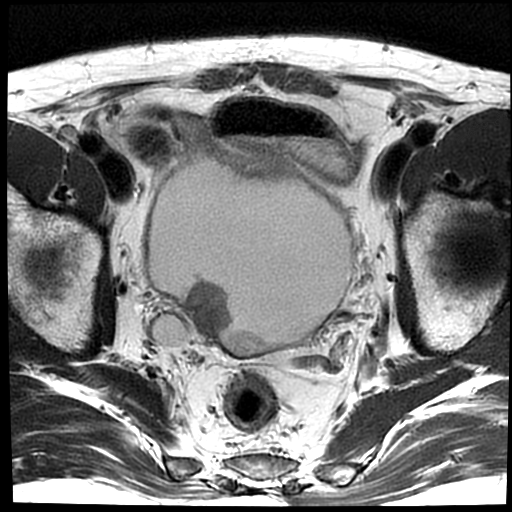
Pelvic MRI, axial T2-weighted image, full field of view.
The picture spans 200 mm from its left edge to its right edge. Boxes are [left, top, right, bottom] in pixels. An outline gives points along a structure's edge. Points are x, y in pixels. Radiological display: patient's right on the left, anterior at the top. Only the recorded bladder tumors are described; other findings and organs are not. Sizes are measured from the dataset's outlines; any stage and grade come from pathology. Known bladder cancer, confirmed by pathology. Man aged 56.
There is a bladder tumor on the patient's right, 22 x 17 mm on this image.
Bladder tumor: outline 198,281 207,281 218,287 227,297 227,310 231,322 215,335 195,327 191,316 194,310 185,307 185,299 192,286.
Pathology recorded a high-grade, muscle-invasive tumor (pT2).